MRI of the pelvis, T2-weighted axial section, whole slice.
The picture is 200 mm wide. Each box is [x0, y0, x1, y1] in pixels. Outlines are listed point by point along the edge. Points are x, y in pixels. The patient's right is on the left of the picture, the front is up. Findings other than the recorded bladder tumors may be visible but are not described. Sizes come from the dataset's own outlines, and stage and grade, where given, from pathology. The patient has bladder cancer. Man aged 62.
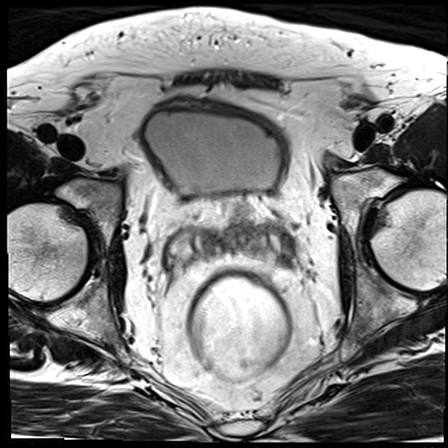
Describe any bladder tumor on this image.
A mass measures 7 x 6 mm in this plane.
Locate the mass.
Box [186, 182, 201, 192].
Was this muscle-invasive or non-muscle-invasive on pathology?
On pathology this was non-muscle-invasive (Ta, non-invasive papillary carcinoma) and low grade.